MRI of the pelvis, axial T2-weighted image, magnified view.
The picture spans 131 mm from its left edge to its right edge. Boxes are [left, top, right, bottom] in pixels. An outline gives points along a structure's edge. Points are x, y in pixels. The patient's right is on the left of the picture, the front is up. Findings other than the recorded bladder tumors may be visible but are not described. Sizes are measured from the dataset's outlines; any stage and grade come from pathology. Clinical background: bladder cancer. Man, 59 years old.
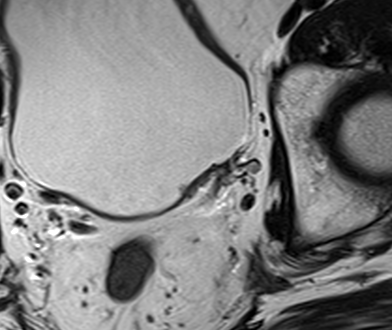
A mass on the patient's left measures 5 x 4 mm in this plane. This slice lies below its largest section.
The mass occupies box [178, 184, 187, 194].